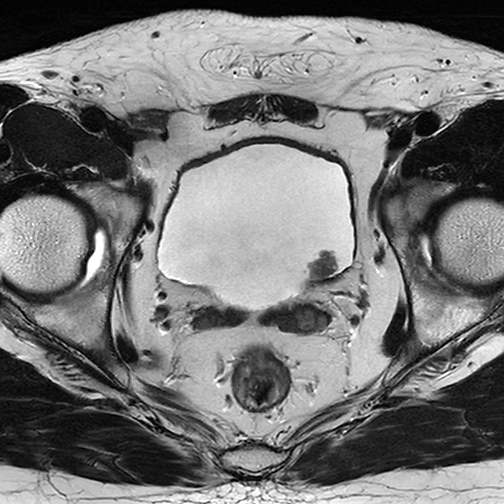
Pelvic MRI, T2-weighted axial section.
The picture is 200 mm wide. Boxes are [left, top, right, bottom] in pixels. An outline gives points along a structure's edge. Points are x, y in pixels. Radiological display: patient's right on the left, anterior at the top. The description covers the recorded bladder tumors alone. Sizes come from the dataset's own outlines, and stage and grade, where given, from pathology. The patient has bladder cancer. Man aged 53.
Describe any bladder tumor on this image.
A bladder mass is seen to the patient's left of the midline; it measures 18 x 10 mm on this slice. Its largest section is on another slice.
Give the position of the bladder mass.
Box [304, 249, 336, 282].